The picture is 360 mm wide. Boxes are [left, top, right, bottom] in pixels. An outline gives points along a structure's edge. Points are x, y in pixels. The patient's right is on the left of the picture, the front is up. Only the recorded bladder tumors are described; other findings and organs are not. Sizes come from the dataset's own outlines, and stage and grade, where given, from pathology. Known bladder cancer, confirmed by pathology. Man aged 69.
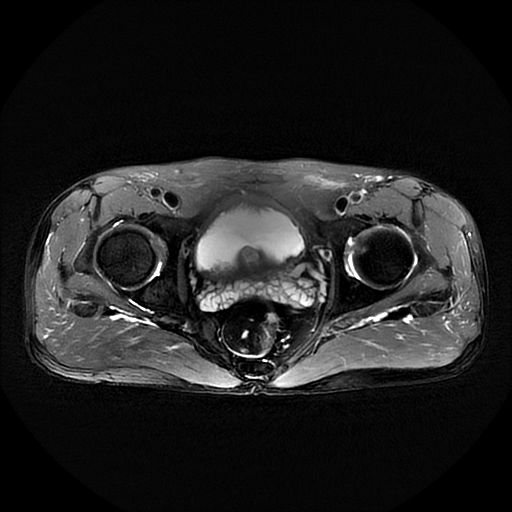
MRI of the pelvis, T2-weighted axial section, full field of view.
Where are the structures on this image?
The bladder mass is seen at box [214, 259, 231, 272].
A bladder mass on the patient's right measures 1.4 x 1.0 cm in this plane. This slice lies below its largest section.